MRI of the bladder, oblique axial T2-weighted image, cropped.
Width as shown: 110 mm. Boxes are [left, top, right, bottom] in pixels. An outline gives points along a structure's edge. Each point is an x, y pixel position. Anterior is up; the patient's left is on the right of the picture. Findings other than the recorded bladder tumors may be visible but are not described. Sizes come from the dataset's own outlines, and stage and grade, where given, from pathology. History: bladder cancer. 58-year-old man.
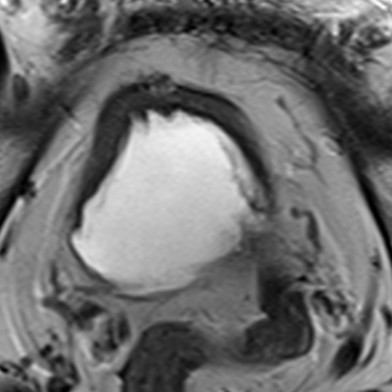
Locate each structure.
The tumor is seen at box [230, 219, 264, 250].
A tumor is seen; it measures 12 x 7 mm on this slice. It is larger on other slices.